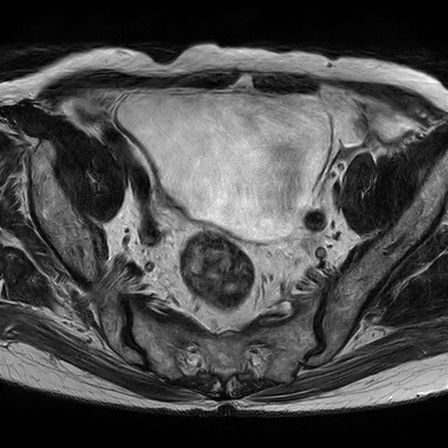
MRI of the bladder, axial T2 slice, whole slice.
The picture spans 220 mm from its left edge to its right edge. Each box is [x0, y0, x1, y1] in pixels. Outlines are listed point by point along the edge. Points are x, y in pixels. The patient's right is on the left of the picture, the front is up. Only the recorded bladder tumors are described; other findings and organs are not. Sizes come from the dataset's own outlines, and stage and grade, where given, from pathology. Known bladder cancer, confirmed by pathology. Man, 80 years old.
There is a mass to the patient's right of the midline, 1.8 x 1.0 cm on this image. This slice lies above its largest section.
The mass is seen at outline 158,178 161,186 179,205 179,207 173,205 156,204 155,186.